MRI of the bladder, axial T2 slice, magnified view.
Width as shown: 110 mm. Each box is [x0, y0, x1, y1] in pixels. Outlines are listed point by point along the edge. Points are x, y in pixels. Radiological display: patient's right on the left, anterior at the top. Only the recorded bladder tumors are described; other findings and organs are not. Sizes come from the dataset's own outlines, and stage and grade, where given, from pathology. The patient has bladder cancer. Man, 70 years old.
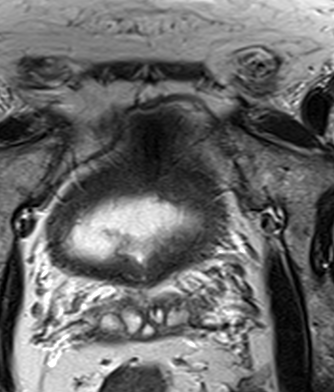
A bladder tumor is seen; it measures 16 x 10 mm on this slice. Its largest section is on another slice.
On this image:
- Bladder tumor: outline 162,221 172,227 172,236 141,261 139,232